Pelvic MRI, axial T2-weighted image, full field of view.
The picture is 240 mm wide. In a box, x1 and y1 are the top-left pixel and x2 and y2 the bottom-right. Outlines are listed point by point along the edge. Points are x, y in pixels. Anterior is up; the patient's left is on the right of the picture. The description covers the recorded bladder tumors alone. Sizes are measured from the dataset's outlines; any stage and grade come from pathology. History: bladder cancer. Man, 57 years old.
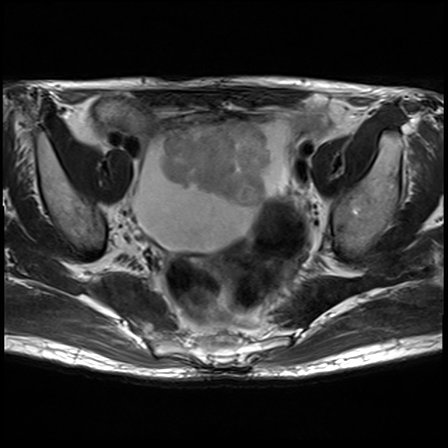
Tumor area 1 is seen at outline 219,119 249,121 263,132 270,157 270,164 259,172 263,200 233,203 209,196 193,184 196,137 206,122.
Tumor area 2: outline 179,129 185,129 196,135 207,147 210,154 207,164 195,179 193,186 189,188 182,188 167,179 158,167 164,140.
Two tumor areas are recorded; sizes are in this plane. Area 1: 53 x 47 mm. Area 2: 33 x 29 mm to the patient's right of the midline. The recorded areas partly overlap.
Pathology, the same for each: muscle-invasive, pT2, low grade.